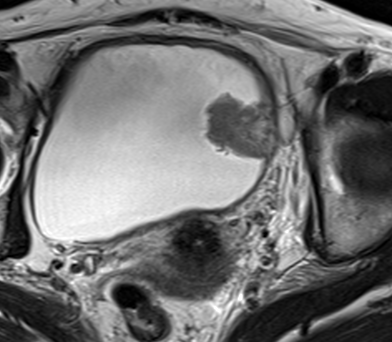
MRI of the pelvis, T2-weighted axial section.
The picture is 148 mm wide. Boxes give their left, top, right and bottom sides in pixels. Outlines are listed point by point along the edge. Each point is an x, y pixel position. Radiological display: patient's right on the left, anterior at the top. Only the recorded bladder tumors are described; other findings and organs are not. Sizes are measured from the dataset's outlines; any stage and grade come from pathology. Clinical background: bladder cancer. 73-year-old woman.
Structures:
- Mass: box left=199, top=90, right=271, bottom=158
There is a mass to the patient's left of the midline, 32 x 26 mm on this image.
Recorded pathology: non-muscle-invasive, Ta.